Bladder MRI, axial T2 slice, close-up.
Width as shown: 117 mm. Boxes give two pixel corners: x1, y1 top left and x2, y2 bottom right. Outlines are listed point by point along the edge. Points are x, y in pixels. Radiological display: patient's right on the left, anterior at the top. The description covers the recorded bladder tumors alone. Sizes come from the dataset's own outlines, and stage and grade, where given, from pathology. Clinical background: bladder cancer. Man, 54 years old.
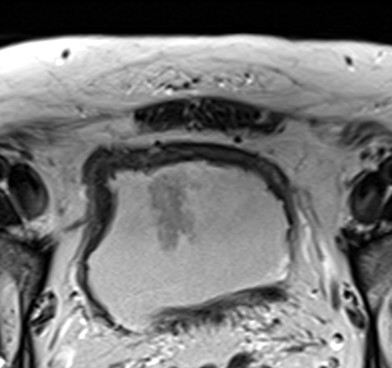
A bladder mass is seen; it measures 2.5 x 1.8 cm on this slice.
The bladder mass is seen at box x1=151 y1=172 x2=200 y2=250.
Pathology recorded a low-grade, non-muscle-invasive tumor (pTa).